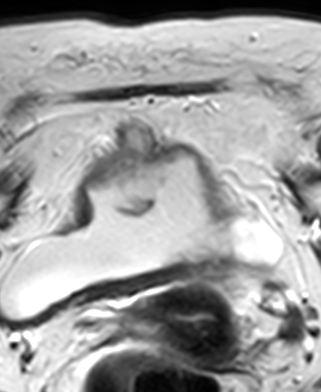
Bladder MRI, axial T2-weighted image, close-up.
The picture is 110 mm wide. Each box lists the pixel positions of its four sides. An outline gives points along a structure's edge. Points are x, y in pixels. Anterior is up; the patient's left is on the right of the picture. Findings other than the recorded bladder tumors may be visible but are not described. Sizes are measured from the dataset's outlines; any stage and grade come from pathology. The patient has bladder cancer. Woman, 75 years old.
A bladder mass is seen; it measures 32 x 22 mm on this slice.
Positions:
- Bladder mass: outline (125, 124) (147, 124) (153, 133) (153, 156) (160, 158) (158, 198) (149, 212) (122, 211) (102, 185) (102, 171) (125, 158) (120, 156) (120, 133)
Recorded pathology: muscle-invasive, T4.